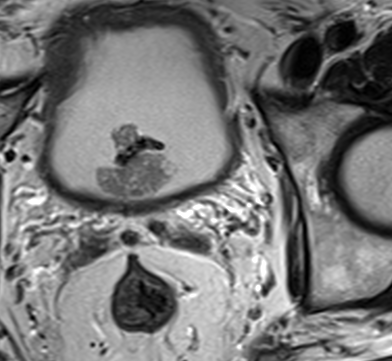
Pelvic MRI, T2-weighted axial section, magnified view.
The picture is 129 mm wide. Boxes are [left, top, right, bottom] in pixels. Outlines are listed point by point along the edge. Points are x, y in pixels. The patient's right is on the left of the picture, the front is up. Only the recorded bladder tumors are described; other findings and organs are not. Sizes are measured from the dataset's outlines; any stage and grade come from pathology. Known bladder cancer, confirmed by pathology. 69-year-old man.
There is a bladder tumor, 28 x 26 mm on this image.
Bladder tumor: outline 119,126 134,126 142,138 161,142 163,146 155,155 176,165 174,174 146,199 115,196 103,190 94,178 96,165 117,159 111,132.
Pathology result: pTa, non-invasive papillary carcinoma; low grade.